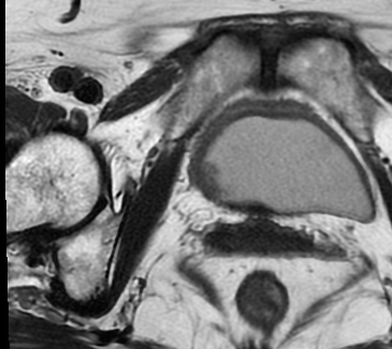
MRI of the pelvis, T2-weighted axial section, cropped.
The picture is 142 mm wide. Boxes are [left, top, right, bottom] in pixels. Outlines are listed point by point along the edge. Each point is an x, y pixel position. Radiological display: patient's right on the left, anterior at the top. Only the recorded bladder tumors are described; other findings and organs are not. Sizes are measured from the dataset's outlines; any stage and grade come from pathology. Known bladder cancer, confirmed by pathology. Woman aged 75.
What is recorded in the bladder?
There is a bladder tumor to the patient's right of the midline, 1.6 x 0.9 cm on this image. This slice lies below its largest section.
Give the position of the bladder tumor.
Outline 203,159 217,167 218,177 225,195 211,195 201,185 197,177 197,171 200,161.